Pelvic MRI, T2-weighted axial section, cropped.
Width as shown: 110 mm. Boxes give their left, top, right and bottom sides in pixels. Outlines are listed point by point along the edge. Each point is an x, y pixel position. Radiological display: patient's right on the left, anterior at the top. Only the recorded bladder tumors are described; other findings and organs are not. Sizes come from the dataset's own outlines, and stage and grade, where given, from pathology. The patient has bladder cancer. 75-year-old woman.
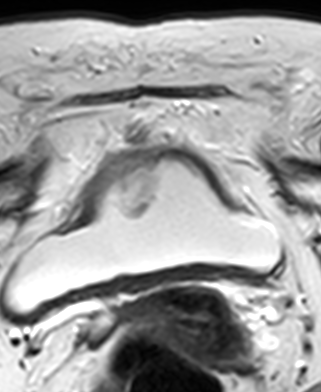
A mass measures 33 x 18 mm in this plane.
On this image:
- Mass: outline (133, 122) (145, 124) (149, 151) (160, 162) (160, 167) (156, 198) (136, 214) (127, 216) (115, 196) (111, 176) (118, 174) (125, 163) (125, 134)
Pathology: muscle-invasive bladder cancer, pT4, high grade.